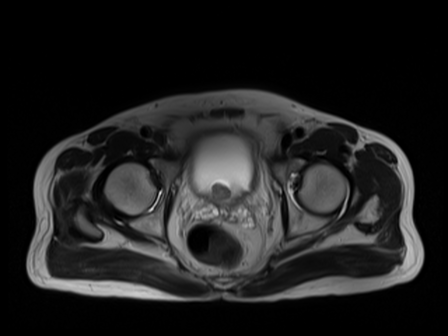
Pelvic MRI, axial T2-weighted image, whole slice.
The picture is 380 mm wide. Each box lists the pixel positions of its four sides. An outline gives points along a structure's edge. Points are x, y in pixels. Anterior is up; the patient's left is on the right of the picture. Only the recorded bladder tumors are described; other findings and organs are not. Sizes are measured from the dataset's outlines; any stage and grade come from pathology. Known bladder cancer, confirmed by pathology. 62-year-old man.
There are two recorded tumor areas on this image, sized in this plane. Area 1: 2.0 x 1.7 cm. Area 2: 10 x 5 mm on the patient's left, below its largest section.
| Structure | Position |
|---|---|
| tumor area 1 | outline (214, 182) (221, 182) (227, 185) (230, 188) (230, 198) (213, 199) (209, 195) (209, 189) |
| tumor area 2 | box left=248, top=178, right=252, bottom=188 |
Pathology, the same for each: non-muscle-invasive, pT1, high grade.